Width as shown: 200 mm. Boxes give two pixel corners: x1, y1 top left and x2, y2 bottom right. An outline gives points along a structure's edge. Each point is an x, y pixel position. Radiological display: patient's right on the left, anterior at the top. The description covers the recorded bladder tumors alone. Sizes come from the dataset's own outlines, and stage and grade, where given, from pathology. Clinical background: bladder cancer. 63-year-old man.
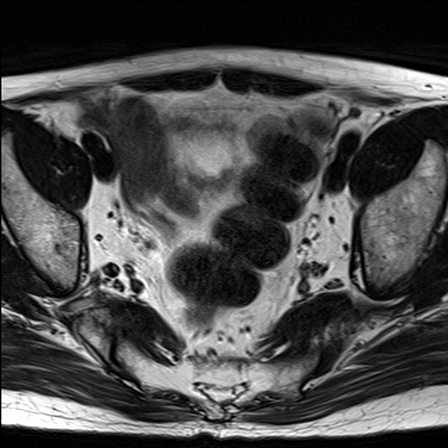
Pelvic MRI, axial T2 slice, whole slice.
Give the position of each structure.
The bladder tumor is seen at outline 184,165 193,172 212,174 216,174 220,167 242,167 242,174 235,184 227,188 223,196 216,198 198,193 195,188 189,188.
A bladder tumor is seen; it measures 2.7 x 1.6 cm on this slice. Its largest section is on another slice.